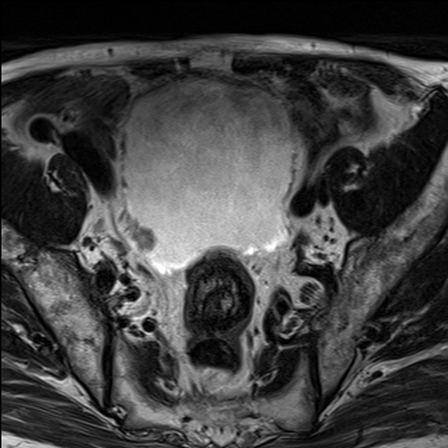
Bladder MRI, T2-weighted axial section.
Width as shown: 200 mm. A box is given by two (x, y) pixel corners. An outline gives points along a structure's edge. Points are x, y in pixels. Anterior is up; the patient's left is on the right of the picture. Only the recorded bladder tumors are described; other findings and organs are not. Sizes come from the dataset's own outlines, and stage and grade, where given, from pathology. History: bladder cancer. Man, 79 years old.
The bladder mass is seen at outline (137, 226) (149, 227) (154, 234) (153, 245) (147, 245) (142, 251) (139, 249) (137, 242) (129, 238) (130, 233).
There is a bladder mass to the patient's right of the midline, 12 x 12 mm on this image.
Pathology: non-muscle-invasive bladder cancer, pTa, low grade.